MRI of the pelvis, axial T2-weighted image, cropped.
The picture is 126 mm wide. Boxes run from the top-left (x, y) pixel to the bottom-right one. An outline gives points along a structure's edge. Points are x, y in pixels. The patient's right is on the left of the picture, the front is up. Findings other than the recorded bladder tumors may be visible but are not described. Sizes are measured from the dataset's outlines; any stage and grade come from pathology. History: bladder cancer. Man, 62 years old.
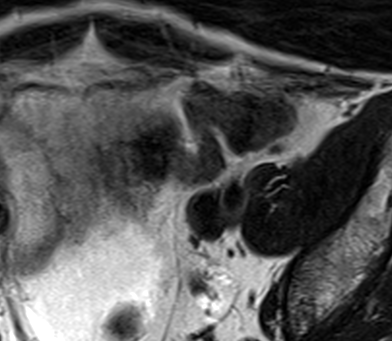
There is a tumor, 18 x 16 mm on this image.
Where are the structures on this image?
The tumor occupies outline 150,183 159,183 159,191 152,200 146,227 138,227 132,216 113,208 113,192 117,189 144,187.
Pathology result: pT2, invading muscle; high grade.